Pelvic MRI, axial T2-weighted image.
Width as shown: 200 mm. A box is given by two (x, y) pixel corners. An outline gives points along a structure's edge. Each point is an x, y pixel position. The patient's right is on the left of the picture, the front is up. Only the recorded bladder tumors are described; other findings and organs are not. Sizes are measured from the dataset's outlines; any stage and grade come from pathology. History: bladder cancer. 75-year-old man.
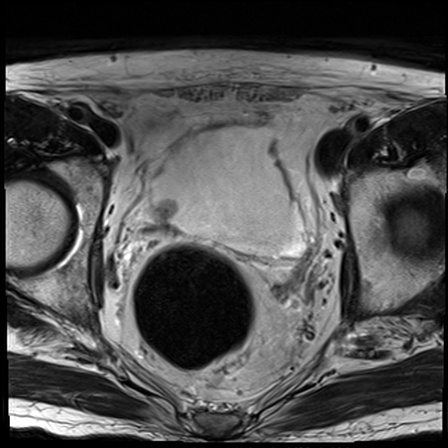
A bladder tumor is seen on the patient's right; it measures 12 x 12 mm on this slice.
The bladder tumor is seen at box (153, 199)-(178, 223).
Pathology: non-muscle-invasive bladder cancer, pTa, high grade.